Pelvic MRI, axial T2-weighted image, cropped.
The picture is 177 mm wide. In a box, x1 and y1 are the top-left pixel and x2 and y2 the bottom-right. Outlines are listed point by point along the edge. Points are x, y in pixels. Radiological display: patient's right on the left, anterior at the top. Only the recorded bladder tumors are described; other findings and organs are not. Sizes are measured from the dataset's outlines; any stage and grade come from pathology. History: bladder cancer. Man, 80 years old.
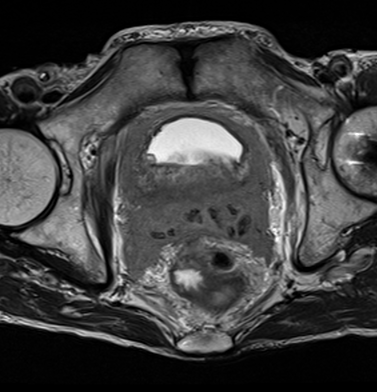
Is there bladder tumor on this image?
There is a bladder mass, 96 x 95 mm on this image.
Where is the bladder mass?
Outline 162,104 235,110 262,132 272,168 267,190 267,220 276,238 272,266 260,263 236,239 203,232 171,242 151,268 123,279 115,220 119,138 146,111.
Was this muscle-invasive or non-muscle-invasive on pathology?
Pathology recorded a high-grade, muscle-invasive tumor (pT4).